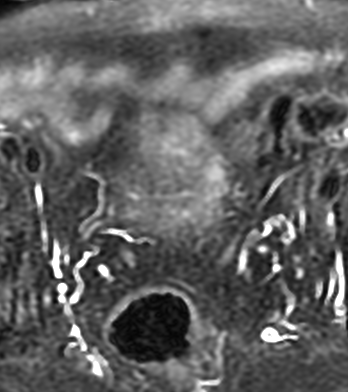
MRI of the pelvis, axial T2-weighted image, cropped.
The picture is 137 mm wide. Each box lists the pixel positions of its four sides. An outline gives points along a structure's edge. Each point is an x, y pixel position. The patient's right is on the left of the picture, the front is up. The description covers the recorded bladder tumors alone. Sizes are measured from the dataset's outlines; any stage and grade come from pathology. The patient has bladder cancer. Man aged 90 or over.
[{"name": "bladder tumor", "at": "outline (216, 157) (223, 168) (222, 186) (229, 189) (229, 195) (216, 198) (216, 220) (205, 222) (207, 213) (195, 211) (195, 207) (207, 189) (204, 172)"}]
A bladder tumor measures 26 x 13 mm in this plane. This slice lies above its largest section.